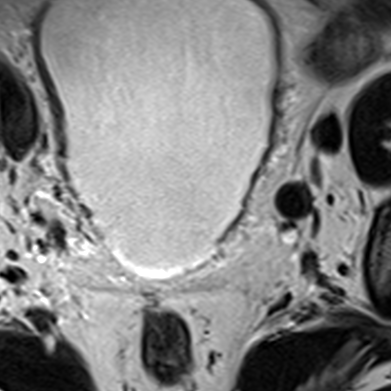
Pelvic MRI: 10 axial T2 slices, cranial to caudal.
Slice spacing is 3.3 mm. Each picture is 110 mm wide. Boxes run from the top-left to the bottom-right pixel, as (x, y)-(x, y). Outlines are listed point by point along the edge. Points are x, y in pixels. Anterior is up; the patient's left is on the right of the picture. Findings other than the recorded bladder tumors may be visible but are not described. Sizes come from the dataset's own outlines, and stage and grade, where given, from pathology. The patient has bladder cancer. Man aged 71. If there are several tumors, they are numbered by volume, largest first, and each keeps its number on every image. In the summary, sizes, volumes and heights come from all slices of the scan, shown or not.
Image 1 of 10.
The slice passes just above the recorded tumor.
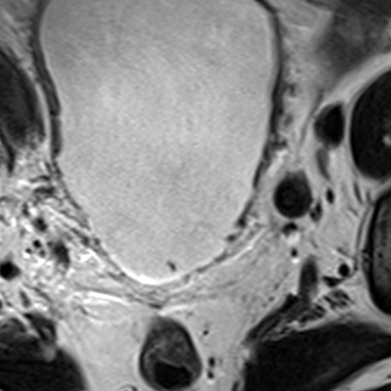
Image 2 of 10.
A mass is seen; it measures 5 x 3 mm on this slice. This slice lies above its largest section. Position: mass box (167, 258)-(177, 271).
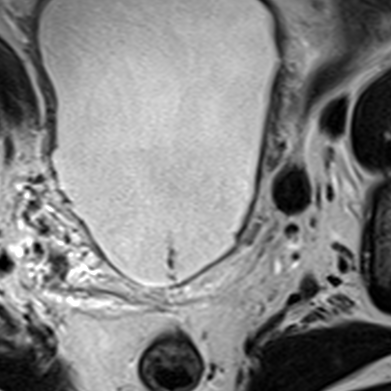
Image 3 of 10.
Two tumor areas are recorded; sizes are in this plane. Tumor (larger area) at box (165, 243)-(175, 269): 8 x 4 mm, larger on other slices. Tumor (smaller area) at box (165, 274)-(175, 280): 3 x 2 mm.
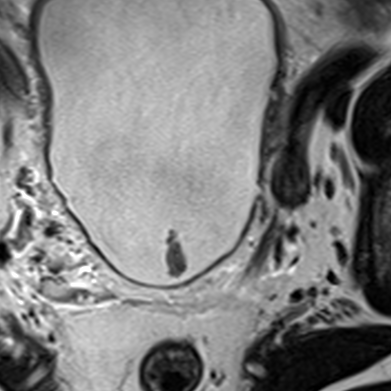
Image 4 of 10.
A mass is seen; it measures 1.4 x 0.6 cm on this slice. This slice lies above its largest section. Position: mass box (165, 227)-(186, 277).
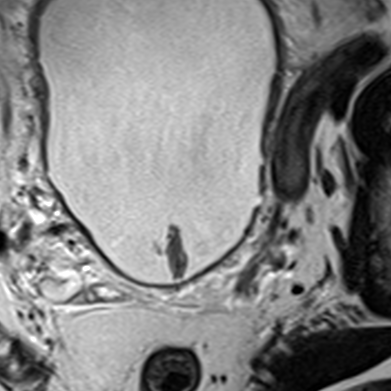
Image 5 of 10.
Two tumor areas are recorded; sizes are in this plane. Tumor (larger area) at box (165, 223)-(188, 277): 1.6 x 0.7 cm, larger on other slices. Tumor (smaller area) at box (151, 241)-(162, 255): 5 x 3 mm.
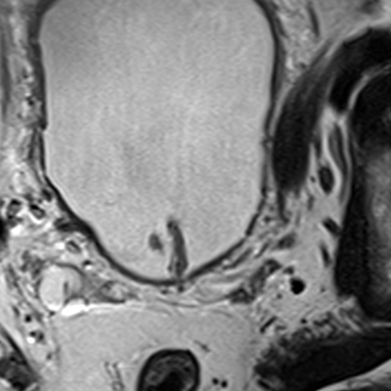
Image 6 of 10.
There are two recorded tumor areas on this image, sized in this plane. Tumor (larger area) at box (165, 214)-(188, 277): 1.8 x 0.8 cm, above its largest section. Tumor (smaller area) at box (147, 232)-(166, 255): 8 x 5 mm.
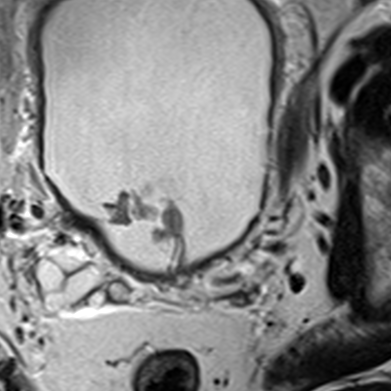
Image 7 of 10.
A mass is seen; it measures 2.9 x 1.7 cm on this slice. Position: mass outline (123, 188) (130, 192) (136, 190) (143, 201) (161, 210) (168, 199) (174, 201) (185, 223) (181, 232) (185, 239) (183, 263) (168, 268) (177, 252) (177, 241) (170, 234) (152, 243) (159, 221) (136, 219) (130, 226) (108, 221) (110, 212) (103, 201) (114, 201).
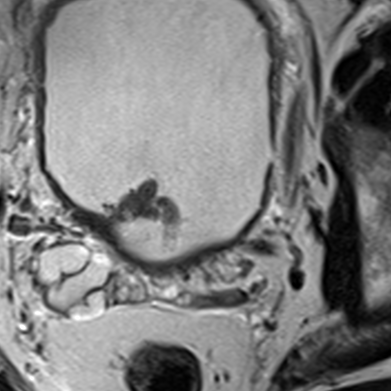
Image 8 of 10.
A mass is seen; it measures 2.4 x 1.6 cm on this slice. Position: mass box (102, 178)-(184, 226).
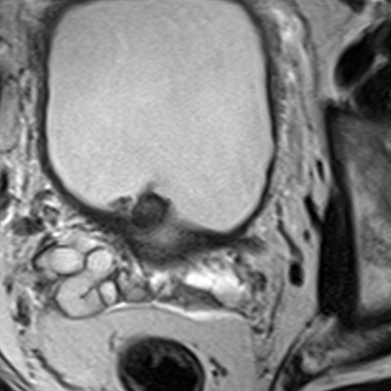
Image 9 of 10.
There is a mass, 2.0 x 1.2 cm on this image. Position: mass box (109, 192)-(179, 231).
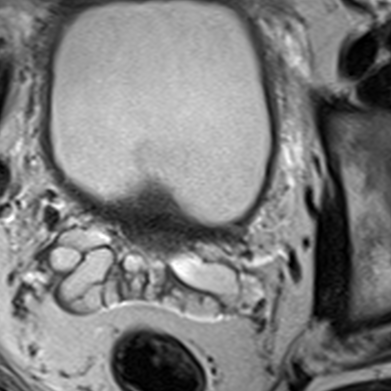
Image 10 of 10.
The slice passes just below the recorded tumor.
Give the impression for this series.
A single bladder tumor is recorded. The tumor: 2.9 x 1.7 x 2.6 cm, about 3 mL; largest cross-section at or near image 7. Pathology: non-muscle-invasive bladder cancer, pTa, low grade.